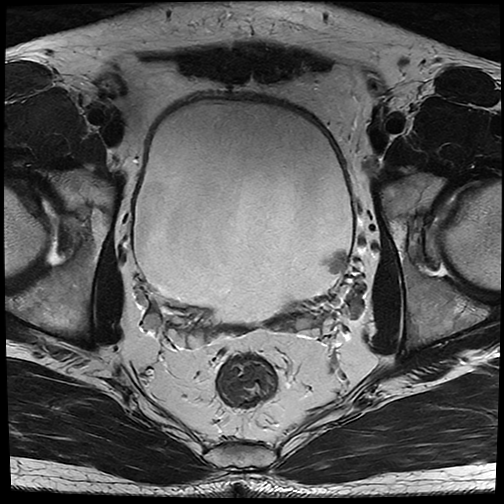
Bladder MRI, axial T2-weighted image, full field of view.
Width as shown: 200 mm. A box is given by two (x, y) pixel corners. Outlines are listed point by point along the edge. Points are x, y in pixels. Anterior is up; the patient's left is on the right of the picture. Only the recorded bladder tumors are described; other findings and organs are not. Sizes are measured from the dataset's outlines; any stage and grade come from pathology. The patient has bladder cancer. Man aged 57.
A mass to the patient's left of the midline measures 1.2 x 1.0 cm in this plane.
[{"name": "mass", "at": "box (320, 249)-(348, 273)"}]
Pathology: non-muscle-invasive bladder cancer, pTa, low grade.